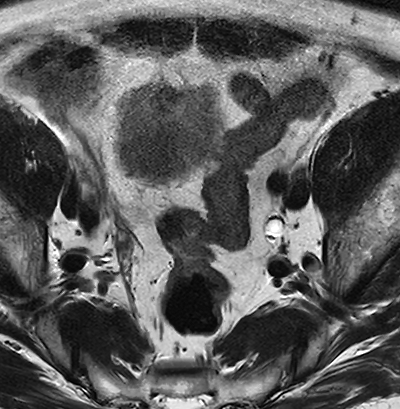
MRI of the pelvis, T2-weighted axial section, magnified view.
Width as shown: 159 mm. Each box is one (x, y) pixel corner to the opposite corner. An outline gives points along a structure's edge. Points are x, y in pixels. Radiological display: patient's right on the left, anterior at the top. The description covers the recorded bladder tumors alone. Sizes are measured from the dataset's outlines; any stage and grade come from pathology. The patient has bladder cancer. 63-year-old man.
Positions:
- Bladder tumor: outline 199,81 211,81 216,91 219,139 211,158 175,178 135,177 118,149 118,111 126,95 145,83
There is a bladder tumor, 4.9 x 4.2 cm on this image.
On pathology this was muscle-invasive (T2, invading muscle) and high grade.